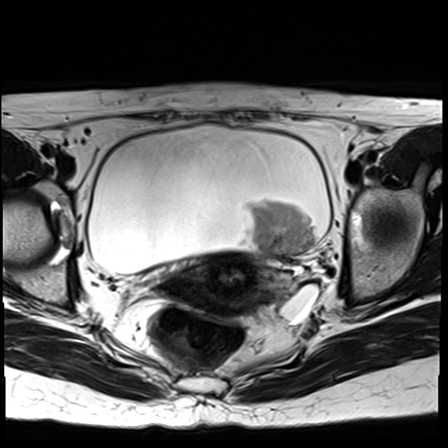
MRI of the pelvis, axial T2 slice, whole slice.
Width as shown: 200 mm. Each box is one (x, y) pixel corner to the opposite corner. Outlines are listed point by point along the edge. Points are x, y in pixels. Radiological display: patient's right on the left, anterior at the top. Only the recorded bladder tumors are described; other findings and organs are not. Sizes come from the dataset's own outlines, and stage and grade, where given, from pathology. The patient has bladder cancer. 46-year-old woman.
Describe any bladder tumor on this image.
A mass to the patient's left of the midline measures 38 x 27 mm in this plane.
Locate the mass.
Outline 268,196 300,207 312,221 318,237 301,254 269,255 238,244 252,216 242,203.
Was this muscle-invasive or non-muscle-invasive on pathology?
Pathology result: pTa, non-invasive papillary carcinoma; high grade.